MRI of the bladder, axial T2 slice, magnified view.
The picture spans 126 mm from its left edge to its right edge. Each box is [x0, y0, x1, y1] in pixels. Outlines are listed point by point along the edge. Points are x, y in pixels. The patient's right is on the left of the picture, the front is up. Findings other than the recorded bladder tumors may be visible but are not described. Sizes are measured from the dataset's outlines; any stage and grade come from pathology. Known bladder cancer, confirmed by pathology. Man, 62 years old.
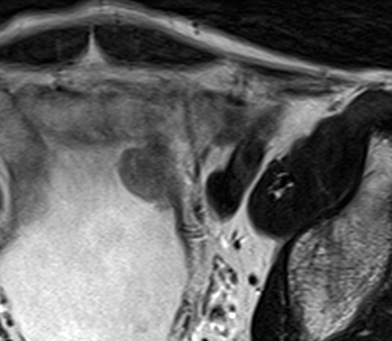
A tumor measures 2.4 x 1.7 cm in this plane.
[{"name": "tumor", "at": "outline 132,144 146,144 161,156 167,167 165,192 171,202 167,206 150,208 117,181 115,156"}]
Pathology result: pT2, invading muscle; high grade.